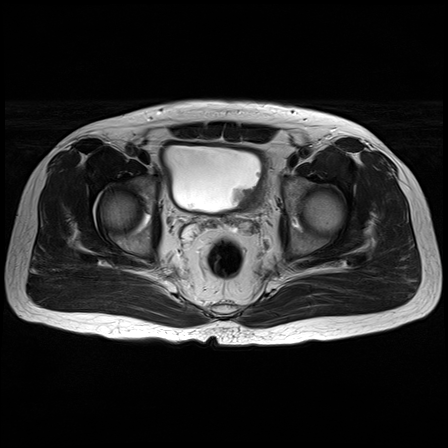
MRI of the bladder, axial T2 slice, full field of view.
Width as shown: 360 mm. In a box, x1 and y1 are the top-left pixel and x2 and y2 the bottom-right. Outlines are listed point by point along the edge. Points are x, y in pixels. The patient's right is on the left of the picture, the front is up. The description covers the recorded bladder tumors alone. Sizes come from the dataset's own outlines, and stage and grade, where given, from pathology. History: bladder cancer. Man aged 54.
There is a bladder tumor on the patient's left, 27 x 20 mm on this image.
The bladder tumor is seen at outline 254,184 259,186 259,194 257,199 245,206 233,206 234,204 231,202 232,189 235,186 251,186.
Pathology result: pT2, invading muscle; high grade.